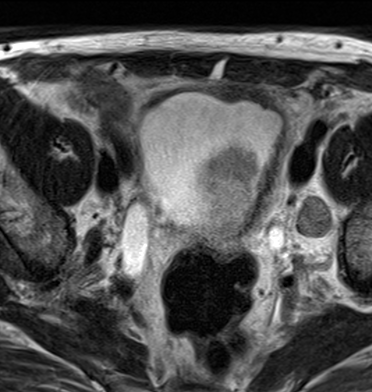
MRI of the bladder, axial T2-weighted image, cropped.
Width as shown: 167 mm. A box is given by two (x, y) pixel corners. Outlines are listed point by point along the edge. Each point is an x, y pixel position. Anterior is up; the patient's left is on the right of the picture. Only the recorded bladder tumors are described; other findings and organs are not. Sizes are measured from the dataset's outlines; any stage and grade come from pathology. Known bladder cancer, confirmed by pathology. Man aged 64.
There is a tumor, 46 x 30 mm on this image. Its largest section is on another slice.
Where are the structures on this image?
Tumor: outline (220, 146) (249, 149) (261, 166) (252, 178) (254, 202) (248, 226) (236, 240) (213, 244) (205, 226) (198, 171) (204, 160).